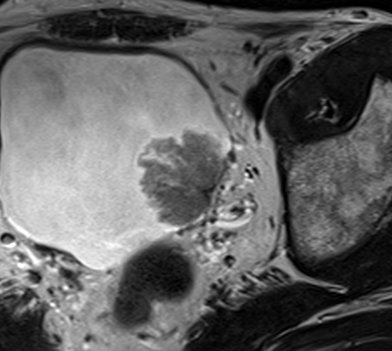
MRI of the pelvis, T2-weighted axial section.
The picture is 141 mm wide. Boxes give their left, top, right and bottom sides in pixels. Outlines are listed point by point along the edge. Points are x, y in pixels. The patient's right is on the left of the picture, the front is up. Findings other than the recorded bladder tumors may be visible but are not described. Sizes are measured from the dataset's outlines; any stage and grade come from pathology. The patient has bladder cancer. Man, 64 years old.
There is a bladder tumor on the patient's left, 3.8 x 3.1 cm on this image.
The bladder tumor lies at outline (178, 125) (193, 125) (209, 132) (219, 139) (225, 155) (202, 211) (178, 226) (169, 226) (162, 225) (143, 200) (138, 188) (143, 169) (136, 164) (136, 155) (153, 134) (171, 136) (178, 143) (181, 138).
Pathology result: pTa, non-invasive papillary carcinoma; low grade.